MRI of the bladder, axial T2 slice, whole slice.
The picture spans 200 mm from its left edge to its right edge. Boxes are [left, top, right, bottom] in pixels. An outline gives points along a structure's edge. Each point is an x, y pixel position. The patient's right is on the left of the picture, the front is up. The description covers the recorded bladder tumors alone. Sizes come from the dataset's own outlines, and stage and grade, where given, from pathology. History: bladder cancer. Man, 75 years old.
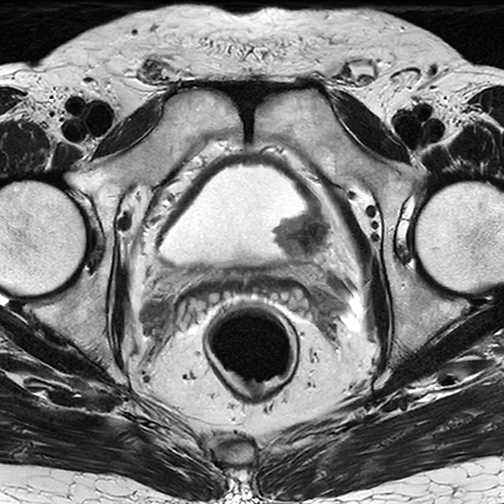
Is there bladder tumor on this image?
A bladder tumor on the patient's left measures 22 x 18 mm in this plane.
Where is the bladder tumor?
Outline 306,208 317,221 316,240 305,258 286,257 273,245 272,228 282,216 297,215.
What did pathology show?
Pathology recorded a high-grade, muscle-invasive tumor (pT2).